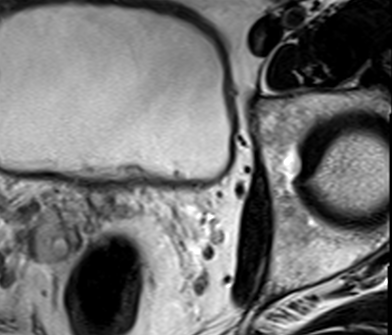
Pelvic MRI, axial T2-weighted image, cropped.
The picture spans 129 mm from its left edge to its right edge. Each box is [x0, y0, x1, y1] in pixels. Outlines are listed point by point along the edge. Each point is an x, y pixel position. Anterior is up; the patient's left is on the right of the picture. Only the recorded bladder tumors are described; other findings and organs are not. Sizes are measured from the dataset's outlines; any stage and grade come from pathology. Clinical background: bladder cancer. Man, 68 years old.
A tumor is seen; it measures 1.0 x 0.4 cm on this slice. Its largest section is on another slice.
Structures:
- Tumor: box [112, 162, 142, 174]